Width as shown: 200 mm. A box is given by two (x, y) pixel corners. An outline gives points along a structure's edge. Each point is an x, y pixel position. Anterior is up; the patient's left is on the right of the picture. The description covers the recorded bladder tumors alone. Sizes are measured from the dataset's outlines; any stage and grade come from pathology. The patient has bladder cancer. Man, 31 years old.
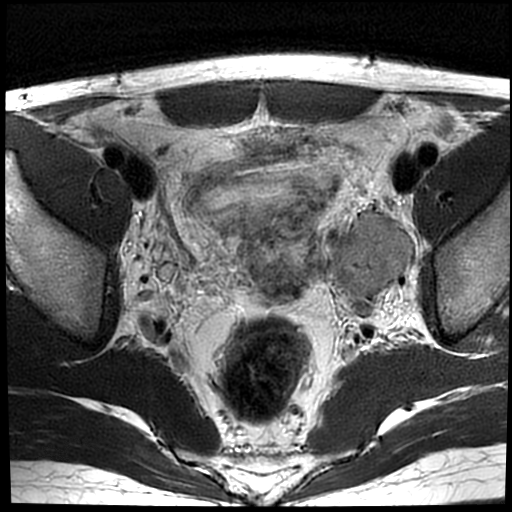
MRI of the pelvis, axial T2 slice, full field of view.
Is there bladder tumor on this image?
A mass measures 52 x 47 mm in this plane.
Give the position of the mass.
Box (216, 176)-(326, 300).
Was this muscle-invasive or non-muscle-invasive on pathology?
Recorded pathology: muscle-invasive, T4.